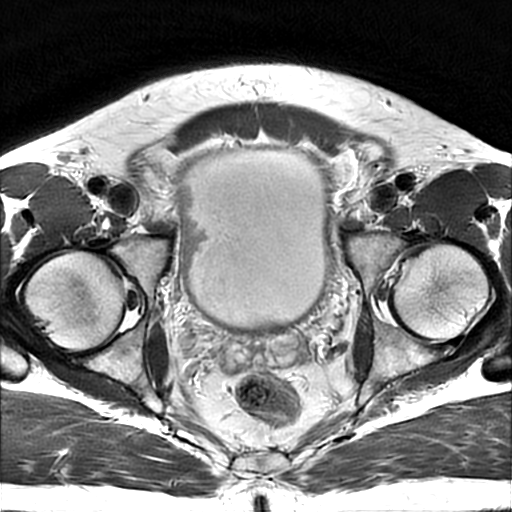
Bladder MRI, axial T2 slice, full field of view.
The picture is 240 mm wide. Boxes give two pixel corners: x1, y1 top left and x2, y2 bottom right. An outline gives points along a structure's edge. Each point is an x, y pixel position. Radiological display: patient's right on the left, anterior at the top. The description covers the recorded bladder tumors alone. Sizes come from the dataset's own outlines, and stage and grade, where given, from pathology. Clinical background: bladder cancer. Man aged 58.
A bladder mass is seen to the patient's right of the midline; it measures 4.5 x 1.4 cm on this slice.
The bladder mass occupies outline 186,185 190,185 192,190 190,214 206,230 206,239 193,250 188,275 184,279 178,245 178,203 181,187.
Recorded pathology: non-muscle-invasive, Ta.